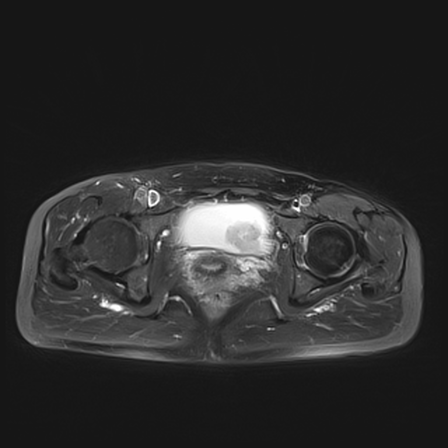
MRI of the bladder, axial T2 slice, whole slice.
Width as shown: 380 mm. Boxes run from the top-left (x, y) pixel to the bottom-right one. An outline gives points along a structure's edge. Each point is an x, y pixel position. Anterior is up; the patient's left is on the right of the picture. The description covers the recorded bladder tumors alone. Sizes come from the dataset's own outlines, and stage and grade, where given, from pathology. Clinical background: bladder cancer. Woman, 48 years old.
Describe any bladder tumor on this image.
A bladder tumor on the patient's left measures 39 x 31 mm in this plane.
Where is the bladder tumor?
Outline 238,220 249,223 255,220 258,223 261,230 259,244 263,251 262,254 252,251 240,251 230,245 224,238 226,228.
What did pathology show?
On pathology this was muscle-invasive (T2, invading muscle) and high grade.